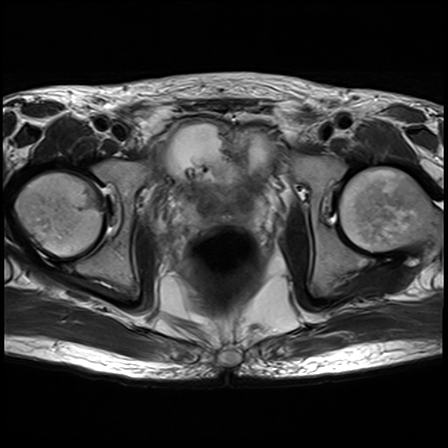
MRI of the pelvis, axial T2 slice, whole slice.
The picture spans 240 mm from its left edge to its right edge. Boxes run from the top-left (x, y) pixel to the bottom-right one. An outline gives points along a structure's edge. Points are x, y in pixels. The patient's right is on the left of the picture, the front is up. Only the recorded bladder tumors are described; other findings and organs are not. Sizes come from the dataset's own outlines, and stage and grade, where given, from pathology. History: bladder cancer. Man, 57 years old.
Findings: There is a bladder tumor, 4.0 x 3.7 cm on this image. Its largest section is on another slice.
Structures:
- Bladder tumor: outline 205,121 220,122 234,129 255,128 255,132 248,143 248,167 245,174 241,174 233,179 233,182 213,181 203,164 193,163 189,158 189,154 195,154 205,161 220,160 220,137 217,128